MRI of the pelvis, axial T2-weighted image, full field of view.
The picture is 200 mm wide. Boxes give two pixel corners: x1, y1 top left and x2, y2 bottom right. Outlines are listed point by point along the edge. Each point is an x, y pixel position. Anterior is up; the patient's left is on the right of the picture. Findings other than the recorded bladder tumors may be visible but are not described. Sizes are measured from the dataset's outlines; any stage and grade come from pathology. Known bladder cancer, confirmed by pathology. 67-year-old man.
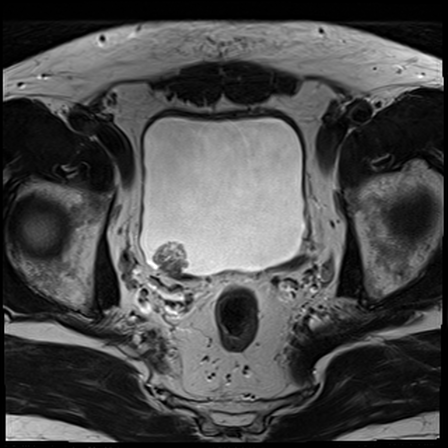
There is a tumor on the patient's right, 18 x 16 mm on this image.
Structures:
- Tumor: outline 170,240 178,240 184,245 189,265 182,268 182,273 161,269 151,263 154,248
On pathology this was non-muscle-invasive (Ta, non-invasive papillary carcinoma) and low grade.